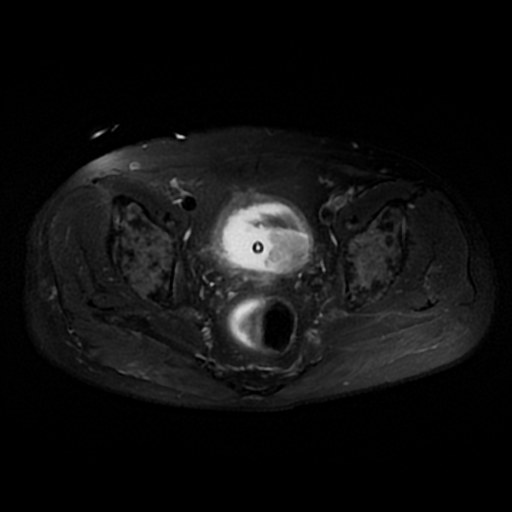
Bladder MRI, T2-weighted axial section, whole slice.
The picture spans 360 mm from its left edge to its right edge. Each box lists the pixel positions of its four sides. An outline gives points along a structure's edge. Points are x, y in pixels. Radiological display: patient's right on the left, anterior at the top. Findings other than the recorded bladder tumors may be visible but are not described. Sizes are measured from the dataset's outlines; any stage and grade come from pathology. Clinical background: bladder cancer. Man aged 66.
There is a bladder tumor on the patient's left, 36 x 33 mm on this image.
The bladder tumor occupies box left=263, top=228, right=308, bottom=273.
Recorded pathology: non-muscle-invasive, T1.